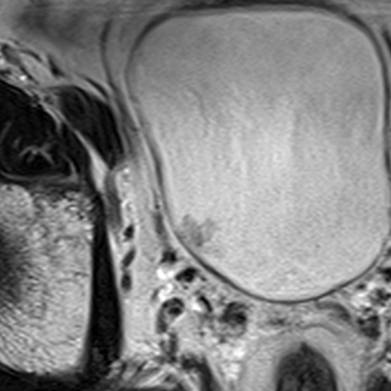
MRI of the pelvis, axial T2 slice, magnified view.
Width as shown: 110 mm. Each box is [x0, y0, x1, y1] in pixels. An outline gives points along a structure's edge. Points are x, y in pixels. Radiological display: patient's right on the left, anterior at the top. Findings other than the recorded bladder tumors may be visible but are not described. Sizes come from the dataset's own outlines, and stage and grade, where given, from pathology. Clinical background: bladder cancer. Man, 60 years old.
A tumor on the patient's right measures 13 x 11 mm in this plane. This slice lies above its largest section.
[{"name": "tumor", "at": "box [178, 214, 220, 253]"}]